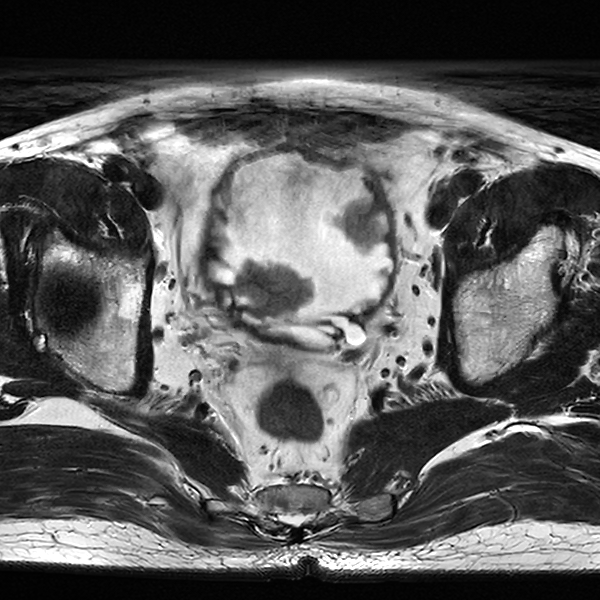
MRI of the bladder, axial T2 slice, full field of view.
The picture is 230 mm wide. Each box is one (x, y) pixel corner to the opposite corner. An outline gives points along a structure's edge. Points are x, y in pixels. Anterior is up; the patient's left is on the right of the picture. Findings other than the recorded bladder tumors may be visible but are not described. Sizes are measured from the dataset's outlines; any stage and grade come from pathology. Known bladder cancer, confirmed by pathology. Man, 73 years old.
Two tumor areas are recorded; sizes are in this plane. Area 1: 33 x 23 mm. Area 2: 25 x 24 mm on the patient's left.
Tumor area 1: outline 250,257 283,263 295,273 312,275 316,284 314,297 286,314 255,314 255,302 238,297 232,290 239,269.
Tumor area 2 occupies outline 364,194 370,194 375,199 386,232 363,256 351,247 340,229 327,225 324,217 326,212 340,210 353,198.
Each is recorded as non-muscle-invasive (pTa), high grade.